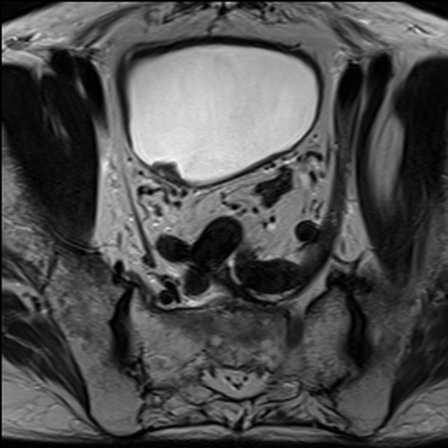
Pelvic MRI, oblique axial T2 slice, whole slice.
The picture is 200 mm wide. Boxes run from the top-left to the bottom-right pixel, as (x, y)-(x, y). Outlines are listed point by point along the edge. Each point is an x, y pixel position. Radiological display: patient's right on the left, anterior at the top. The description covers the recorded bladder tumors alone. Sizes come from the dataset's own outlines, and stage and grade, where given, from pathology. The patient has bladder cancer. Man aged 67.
There is a bladder mass on the patient's right, 2.1 x 1.0 cm on this image.
The bladder mass occupies outline (154, 161) (177, 161) (179, 175) (189, 184) (184, 184) (158, 174) (149, 167).
On pathology this was non-muscle-invasive (Ta, non-invasive papillary carcinoma) and low grade.